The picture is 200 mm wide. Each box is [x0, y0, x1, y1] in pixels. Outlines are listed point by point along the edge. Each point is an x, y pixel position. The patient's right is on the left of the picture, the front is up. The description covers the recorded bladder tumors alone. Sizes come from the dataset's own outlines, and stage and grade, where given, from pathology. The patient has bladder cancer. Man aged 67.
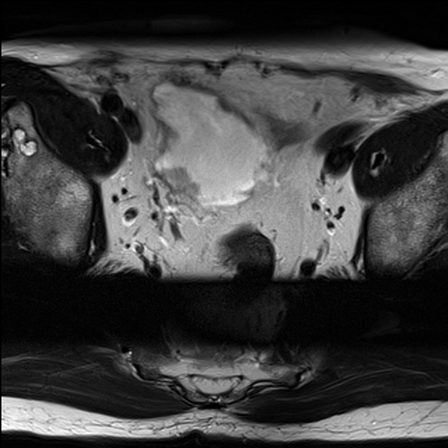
Pelvic MRI, T2-weighted axial section, whole slice.
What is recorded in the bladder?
A bladder mass on the patient's right measures 22 x 11 mm in this plane. It is larger on other slices.
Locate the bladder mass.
Outline 181,165 199,184 196,199 174,188 161,174 161,167 171,170.